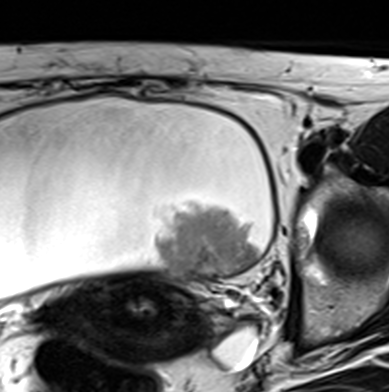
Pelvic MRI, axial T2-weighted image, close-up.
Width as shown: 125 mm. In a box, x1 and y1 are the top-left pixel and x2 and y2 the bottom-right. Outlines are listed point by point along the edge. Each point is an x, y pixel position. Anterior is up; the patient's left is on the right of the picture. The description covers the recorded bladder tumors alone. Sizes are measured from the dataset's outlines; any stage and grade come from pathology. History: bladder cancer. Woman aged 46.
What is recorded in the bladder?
There is a tumor on the patient's left, 38 x 28 mm on this image.
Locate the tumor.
Box x1=153 y1=198 x2=263 y2=275.
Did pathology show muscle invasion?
Pathology recorded a high-grade, non-muscle-invasive tumor (pTa).